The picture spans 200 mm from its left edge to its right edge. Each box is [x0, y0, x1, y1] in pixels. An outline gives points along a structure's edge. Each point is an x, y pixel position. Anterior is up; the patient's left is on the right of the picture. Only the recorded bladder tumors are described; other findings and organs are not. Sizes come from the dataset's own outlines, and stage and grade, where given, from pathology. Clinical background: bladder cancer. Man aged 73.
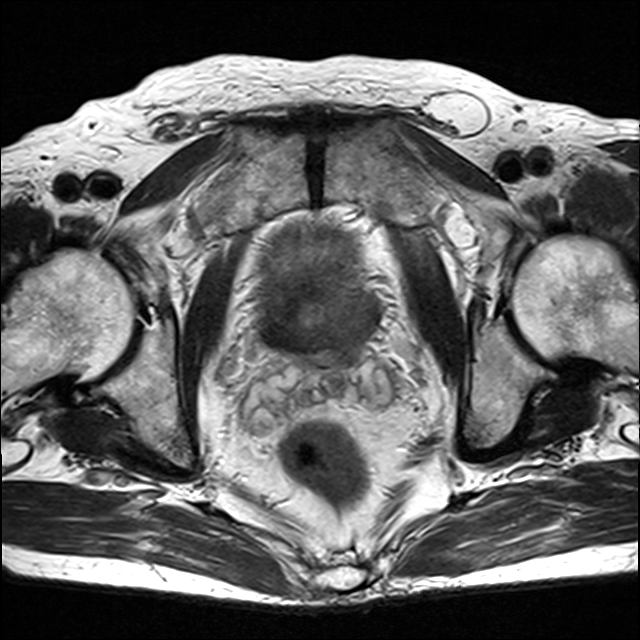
MRI of the bladder, axial T2-weighted image, whole slice.
A bladder tumor measures 3.1 x 2.3 cm in this plane. This slice lies below its largest section.
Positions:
- Bladder tumor: outline 358,289 370,289 379,296 385,311 382,317 353,363 344,367 317,365 290,337 290,318 304,307